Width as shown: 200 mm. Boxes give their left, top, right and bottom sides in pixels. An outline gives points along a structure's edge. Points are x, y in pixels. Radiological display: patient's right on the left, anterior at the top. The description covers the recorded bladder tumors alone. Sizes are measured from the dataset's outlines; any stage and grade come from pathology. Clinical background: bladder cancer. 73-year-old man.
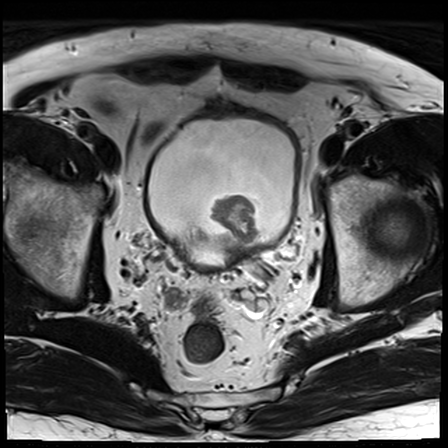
MRI of the bladder, axial T2 slice, full field of view.
Findings: There is a tumor, 28 x 19 mm on this image.
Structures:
- Tumor: outline (235, 193) (244, 195) (255, 206) (252, 217) (258, 227) (256, 234) (262, 235) (258, 241) (242, 242) (220, 224) (210, 221) (213, 200)
On pathology this was non-muscle-invasive (T1, invading subepithelial connective tissue) and high grade.